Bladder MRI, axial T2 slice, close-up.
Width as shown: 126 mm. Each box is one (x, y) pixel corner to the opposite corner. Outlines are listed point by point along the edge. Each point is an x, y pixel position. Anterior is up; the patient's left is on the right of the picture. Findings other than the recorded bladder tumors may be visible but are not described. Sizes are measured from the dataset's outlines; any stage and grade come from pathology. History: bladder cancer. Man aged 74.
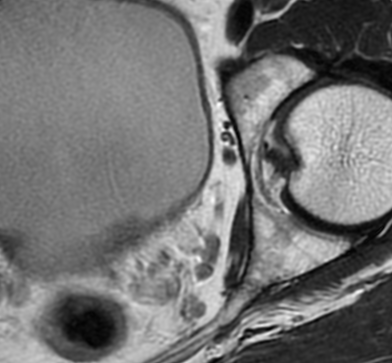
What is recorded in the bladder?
A bladder tumor is seen on the patient's left; it measures 18 x 8 mm on this slice. Its largest section is on another slice.
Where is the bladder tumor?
Outline 127,215 136,215 146,224 154,224 152,228 138,232 126,240 104,242 102,238 104,227 110,222.